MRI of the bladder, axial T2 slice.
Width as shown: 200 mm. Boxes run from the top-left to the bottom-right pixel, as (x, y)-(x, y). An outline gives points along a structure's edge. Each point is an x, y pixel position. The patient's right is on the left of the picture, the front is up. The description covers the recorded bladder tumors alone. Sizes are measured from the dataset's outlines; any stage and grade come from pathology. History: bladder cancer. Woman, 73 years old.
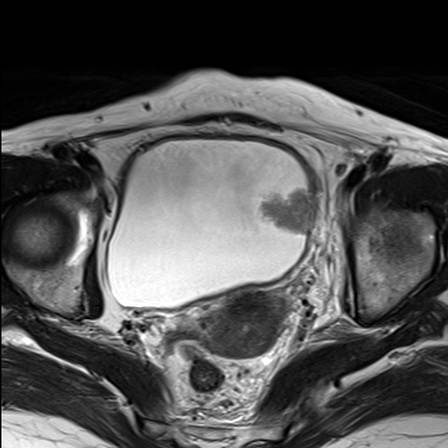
A tumor is seen to the patient's left of the midline; it measures 2.8 x 2.6 cm on this slice.
The tumor is seen at outline (297, 185) (307, 185) (305, 191) (310, 200) (307, 234) (289, 234) (277, 230) (275, 223) (265, 224) (255, 212) (258, 202) (266, 199) (261, 195) (265, 191) (272, 191) (280, 193) (280, 199) (286, 200) (287, 192).
Pathology result: pTa, non-invasive papillary carcinoma; high grade.